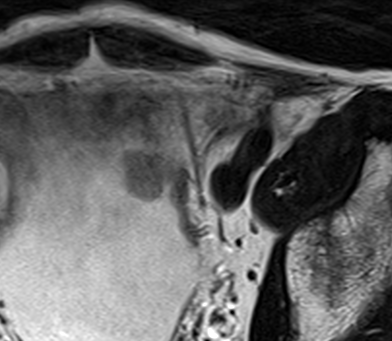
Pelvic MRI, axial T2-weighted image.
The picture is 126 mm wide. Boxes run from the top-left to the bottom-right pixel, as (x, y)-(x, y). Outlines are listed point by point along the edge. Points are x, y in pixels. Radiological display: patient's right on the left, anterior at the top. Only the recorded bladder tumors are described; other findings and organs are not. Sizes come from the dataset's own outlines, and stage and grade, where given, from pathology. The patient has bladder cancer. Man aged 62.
There is a bladder tumor, 21 x 17 mm on this image.
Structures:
- Bladder tumor: box (116, 145)-(168, 203)
Recorded pathology: muscle-invasive, T2.